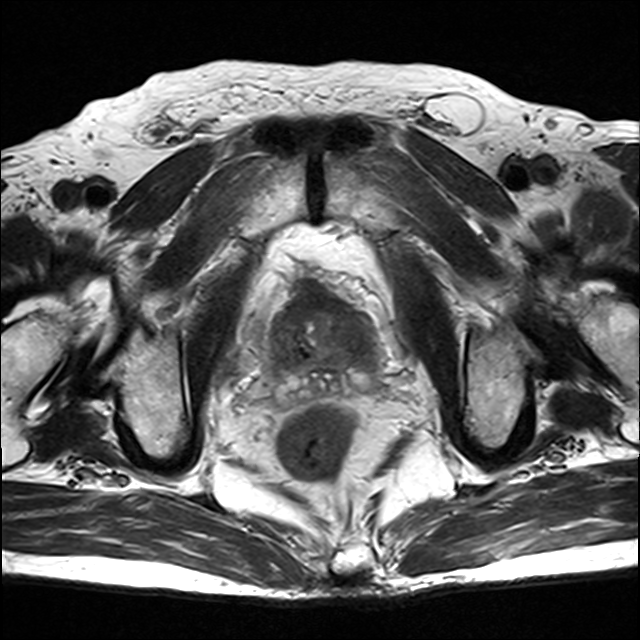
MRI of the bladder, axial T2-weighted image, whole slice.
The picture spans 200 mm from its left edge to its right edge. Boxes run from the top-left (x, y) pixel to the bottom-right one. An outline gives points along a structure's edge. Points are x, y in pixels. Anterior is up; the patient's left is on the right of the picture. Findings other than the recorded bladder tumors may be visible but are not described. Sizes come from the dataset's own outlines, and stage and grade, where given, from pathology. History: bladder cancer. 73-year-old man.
The bladder mass occupies box (312, 315) to (363, 370).
A bladder mass measures 2.2 x 1.8 cm in this plane. Its largest section is on another slice.